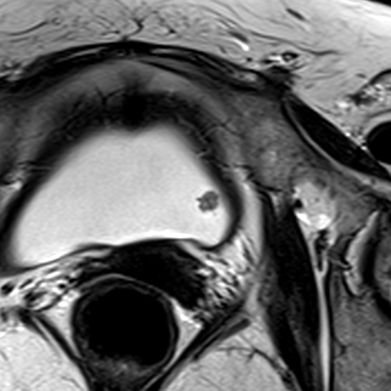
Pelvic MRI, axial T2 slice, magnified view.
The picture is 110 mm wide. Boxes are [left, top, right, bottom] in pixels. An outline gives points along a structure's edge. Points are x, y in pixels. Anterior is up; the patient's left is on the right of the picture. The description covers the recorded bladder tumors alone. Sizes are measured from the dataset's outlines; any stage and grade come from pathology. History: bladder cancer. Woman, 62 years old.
A bladder mass to the patient's left of the midline measures 8 x 8 mm in this plane.
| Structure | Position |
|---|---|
| bladder mass | box [194, 187, 217, 213] |
Pathology recorded a high-grade, non-muscle-invasive tumor (pT1).